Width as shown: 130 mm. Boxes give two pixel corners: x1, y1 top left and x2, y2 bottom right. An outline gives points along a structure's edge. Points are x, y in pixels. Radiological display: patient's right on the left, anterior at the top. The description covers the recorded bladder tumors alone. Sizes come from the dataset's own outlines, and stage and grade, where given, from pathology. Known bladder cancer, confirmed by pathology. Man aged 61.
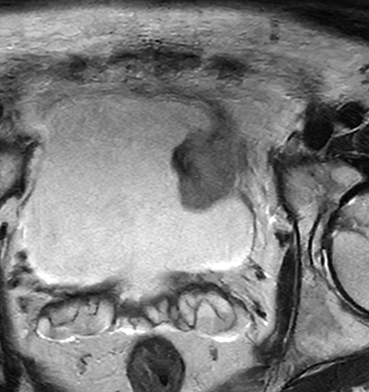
MRI of the pelvis, axial T2 slice, close-up.
There is a bladder mass on the patient's left, 3.6 x 2.6 cm on this image.
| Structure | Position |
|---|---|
| bladder mass | box x1=170 y1=111 x2=245 y2=208 |
Recorded pathology: muscle-invasive, T3.